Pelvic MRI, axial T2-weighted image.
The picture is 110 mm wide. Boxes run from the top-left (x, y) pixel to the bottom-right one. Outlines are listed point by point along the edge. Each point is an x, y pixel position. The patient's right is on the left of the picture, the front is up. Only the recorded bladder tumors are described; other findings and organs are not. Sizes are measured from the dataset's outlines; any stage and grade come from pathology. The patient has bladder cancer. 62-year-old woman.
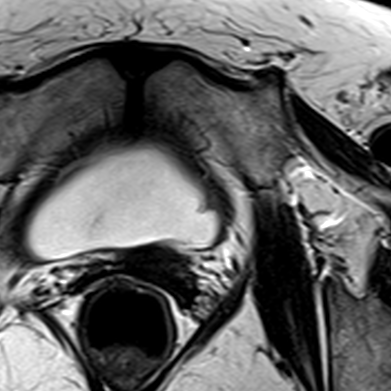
Findings: There is a mass to the patient's left of the midline, 7 x 5 mm on this image.
On this image:
- Mass: box (194, 192) to (213, 215)
Pathology recorded a high-grade, non-muscle-invasive tumor (pT1).